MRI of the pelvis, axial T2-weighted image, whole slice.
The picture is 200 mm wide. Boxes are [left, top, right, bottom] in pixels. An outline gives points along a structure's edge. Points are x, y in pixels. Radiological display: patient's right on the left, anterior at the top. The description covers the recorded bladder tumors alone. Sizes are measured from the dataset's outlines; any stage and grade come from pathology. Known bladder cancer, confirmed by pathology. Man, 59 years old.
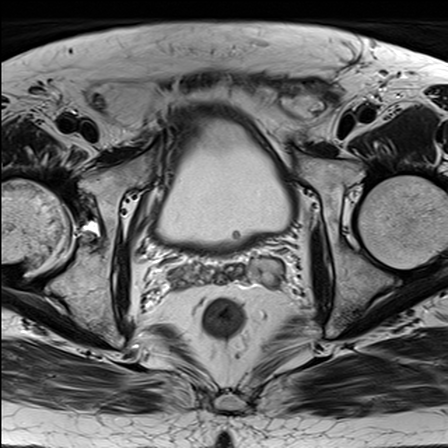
There is a mass, 5 x 4 mm on this image.
The mass occupies box [232, 230, 240, 238].
Pathology result: pTa, non-invasive papillary carcinoma; high grade.